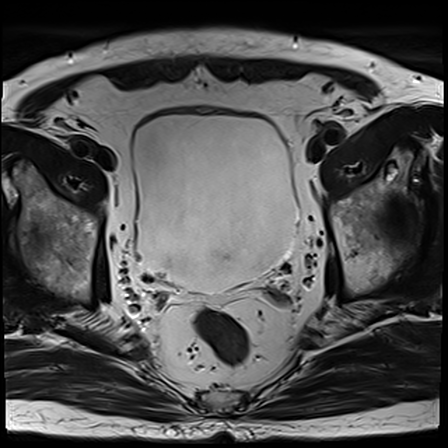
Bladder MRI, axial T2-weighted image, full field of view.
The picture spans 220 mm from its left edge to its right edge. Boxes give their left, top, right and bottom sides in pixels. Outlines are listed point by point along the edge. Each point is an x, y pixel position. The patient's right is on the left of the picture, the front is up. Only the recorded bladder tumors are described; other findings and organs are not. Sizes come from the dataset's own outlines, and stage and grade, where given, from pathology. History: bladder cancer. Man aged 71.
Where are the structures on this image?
Tumor area 1: box left=154, top=273, right=166, bottom=279.
Tumor area 2 occupies box left=136, top=252, right=142, bottom=262.
Tumor area 3: outline (146, 270) (150, 272) (151, 276) (144, 272).
Three tumor areas are recorded; sizes are in this plane. Area 1: 7 x 5 mm to the patient's right of the midline. Area 2: 6 x 3 mm on the patient's right, largest section on another slice. Area 3: 5 x 2 mm on the patient's right.
Pathology, the same for each: non-muscle-invasive, pTa, high grade.